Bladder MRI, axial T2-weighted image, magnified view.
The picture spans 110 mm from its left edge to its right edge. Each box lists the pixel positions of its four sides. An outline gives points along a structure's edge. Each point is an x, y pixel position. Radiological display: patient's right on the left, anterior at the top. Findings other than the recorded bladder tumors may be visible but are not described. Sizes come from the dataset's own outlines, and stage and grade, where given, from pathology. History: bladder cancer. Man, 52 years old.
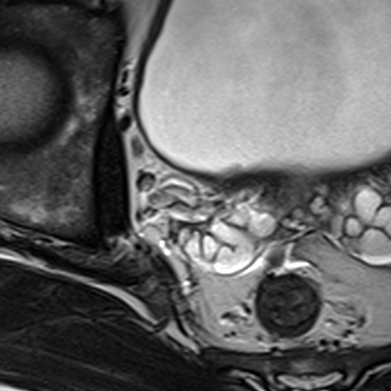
A bladder mass is seen on the patient's right; it measures 6 x 4 mm on this slice. This slice lies below its largest section.
The bladder mass lies at box left=221, top=163, right=240, bottom=173.